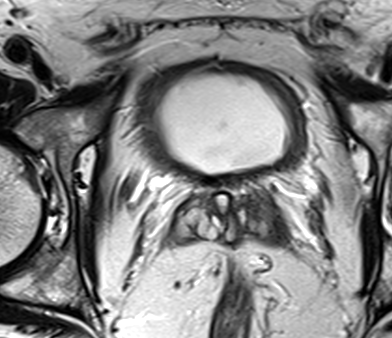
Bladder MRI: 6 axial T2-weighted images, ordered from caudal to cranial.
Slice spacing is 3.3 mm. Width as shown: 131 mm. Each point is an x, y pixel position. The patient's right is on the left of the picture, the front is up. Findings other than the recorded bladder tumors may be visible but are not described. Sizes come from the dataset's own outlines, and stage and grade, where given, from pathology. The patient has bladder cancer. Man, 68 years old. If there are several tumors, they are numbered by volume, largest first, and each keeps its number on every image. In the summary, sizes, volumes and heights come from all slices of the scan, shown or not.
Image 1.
The slice passes just below the recorded tumor.
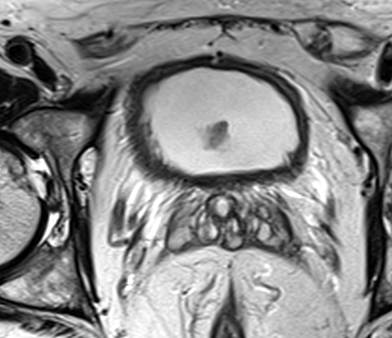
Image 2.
A tumor measures 1.3 x 1.1 cm in this plane. Position: tumor (213, 135).
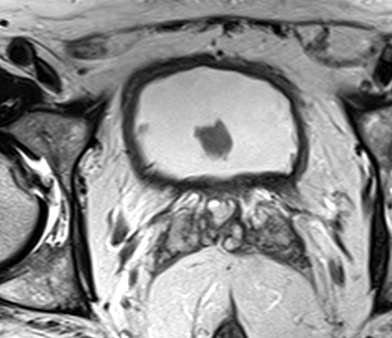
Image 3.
There are two recorded tumor areas on this image, sized in this plane. Tumor (larger area) at (215, 141): 1.7 x 1.4 cm. Tumor (smaller area) at (142, 128): 5 x 4 mm to the patient's right of the midline.
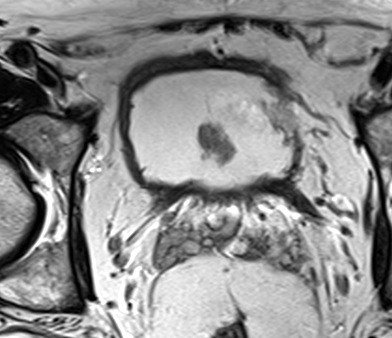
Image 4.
There is a tumor, 1.8 x 1.4 cm on this image. Position: tumor (213, 139).
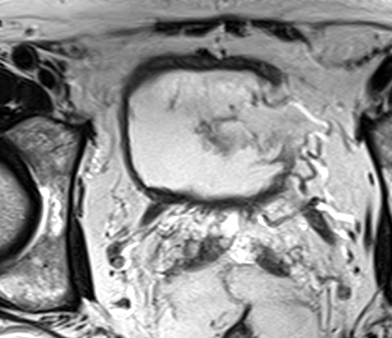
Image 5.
A tumor is seen; it measures 2.1 x 1.2 cm on this slice. Position: tumor (212, 135).
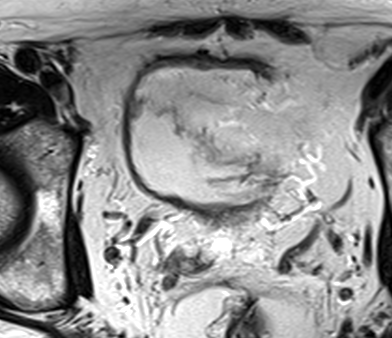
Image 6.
The slice passes just above the recorded tumor.
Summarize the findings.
There is one recorded bladder tumor. The tumor: 2.1 x 1.2 x 1.3 cm; largest cross-section at or near image 5. On pathology this was non-muscle-invasive (Ta, non-invasive papillary carcinoma) and high grade.